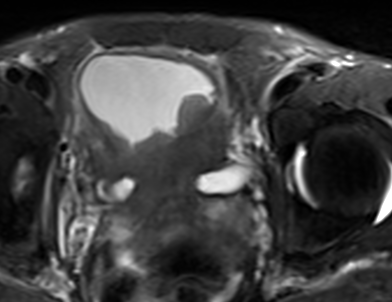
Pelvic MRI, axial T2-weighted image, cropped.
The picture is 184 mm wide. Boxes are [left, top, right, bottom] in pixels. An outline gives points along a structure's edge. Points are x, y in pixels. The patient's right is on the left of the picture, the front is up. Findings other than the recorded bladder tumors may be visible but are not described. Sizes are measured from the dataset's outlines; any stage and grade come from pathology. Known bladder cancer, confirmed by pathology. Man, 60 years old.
There is a mass, 71 x 63 mm on this image.
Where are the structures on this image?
The mass lies at outline 191,91 210,94 226,110 231,124 229,157 205,175 194,196 152,215 138,215 133,203 140,187 131,178 101,180 82,136 96,124 108,124 133,143 147,138 154,129 171,131 178,103.
Pathology: muscle-invasive bladder cancer, pT4, high grade.